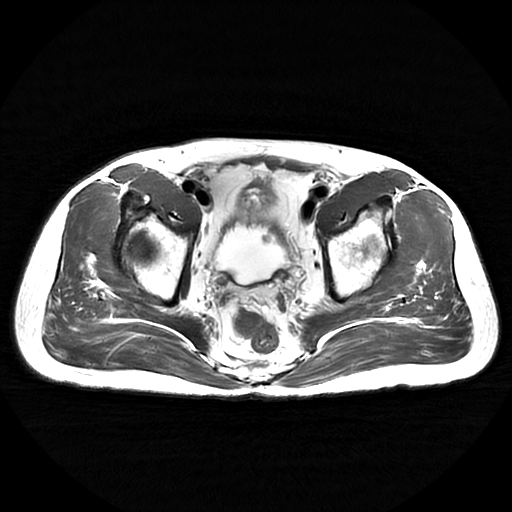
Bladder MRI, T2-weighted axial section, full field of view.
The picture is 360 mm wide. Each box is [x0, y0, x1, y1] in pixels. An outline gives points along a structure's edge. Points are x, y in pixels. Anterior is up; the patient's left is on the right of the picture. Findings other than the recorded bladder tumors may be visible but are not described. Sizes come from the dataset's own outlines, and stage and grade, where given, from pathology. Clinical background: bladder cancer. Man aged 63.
A tumor is seen; it measures 9 x 7 mm on this slice.
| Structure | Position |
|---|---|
| tumor | box [261, 234, 271, 243] |
On pathology this was non-muscle-invasive (Ta, non-invasive papillary carcinoma) and high grade.